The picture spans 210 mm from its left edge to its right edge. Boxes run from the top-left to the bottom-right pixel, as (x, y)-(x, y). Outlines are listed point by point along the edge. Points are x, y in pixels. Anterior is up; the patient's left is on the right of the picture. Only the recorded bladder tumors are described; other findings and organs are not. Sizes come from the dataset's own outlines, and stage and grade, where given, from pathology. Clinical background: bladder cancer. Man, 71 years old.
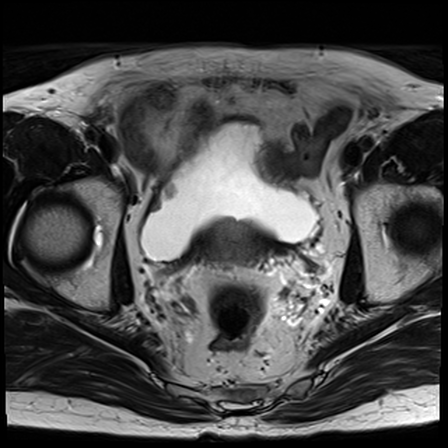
Pelvic MRI, T2-weighted axial section, whole slice.
There are two recorded tumor areas on this image, sized in this plane. Area 1: 9 x 8 mm on the patient's right. Area 2: 8 x 4 mm on the patient's right.
[{"name": "tumor area 1", "at": "box (162, 182)-(178, 198)"}, {"name": "tumor area 2", "at": "box (151, 197)-(161, 212)"}]
Pathology: non-muscle-invasive bladder cancer, pTa, low grade.